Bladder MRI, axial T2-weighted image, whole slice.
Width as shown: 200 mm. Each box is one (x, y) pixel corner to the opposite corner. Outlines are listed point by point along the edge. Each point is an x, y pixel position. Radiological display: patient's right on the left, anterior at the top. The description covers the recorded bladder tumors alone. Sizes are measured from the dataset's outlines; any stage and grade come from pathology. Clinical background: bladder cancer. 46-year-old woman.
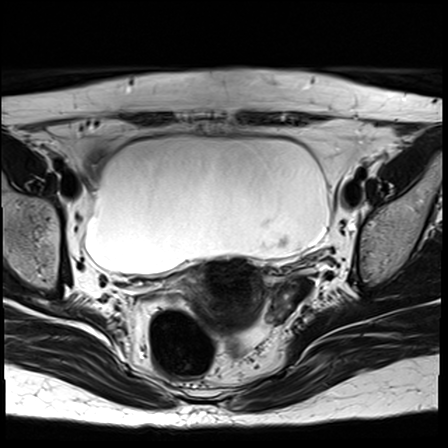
Three tumor areas are recorded; sizes are in this plane. Area 1: 9 x 5 mm to the patient's left of the midline, largest section on another slice. Area 2: 6 x 5 mm on the patient's left. Area 3: 6 x 4 mm on the patient's left.
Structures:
- Tumor area 1: box (277, 232) to (287, 250)
- Tumor area 2: box (259, 241) to (271, 248)
- Tumor area 3: box (260, 220) to (269, 227)